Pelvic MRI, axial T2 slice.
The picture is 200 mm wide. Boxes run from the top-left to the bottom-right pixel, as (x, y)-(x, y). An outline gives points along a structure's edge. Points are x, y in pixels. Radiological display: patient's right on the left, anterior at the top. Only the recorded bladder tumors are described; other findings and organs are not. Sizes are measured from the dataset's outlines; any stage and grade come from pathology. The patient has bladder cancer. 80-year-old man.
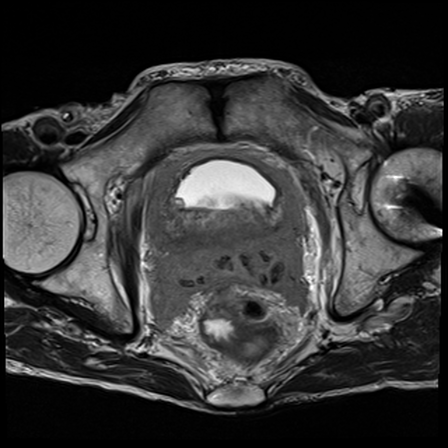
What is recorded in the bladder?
A bladder mass measures 96 x 95 mm in this plane.
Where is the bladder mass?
Outline (191, 146) (268, 151) (296, 175) (307, 213) (301, 235) (301, 268) (311, 286) (307, 315) (294, 312) (269, 287) (234, 280) (200, 290) (179, 318) (150, 329) (142, 268) (146, 181) (174, 153).
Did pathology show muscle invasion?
Pathology recorded a high-grade, muscle-invasive tumor (pT4).